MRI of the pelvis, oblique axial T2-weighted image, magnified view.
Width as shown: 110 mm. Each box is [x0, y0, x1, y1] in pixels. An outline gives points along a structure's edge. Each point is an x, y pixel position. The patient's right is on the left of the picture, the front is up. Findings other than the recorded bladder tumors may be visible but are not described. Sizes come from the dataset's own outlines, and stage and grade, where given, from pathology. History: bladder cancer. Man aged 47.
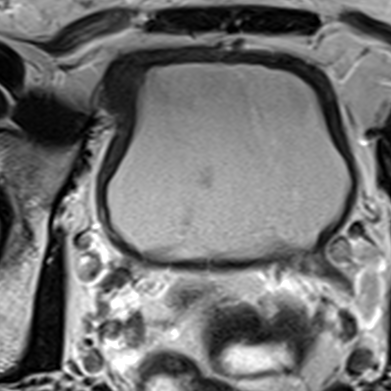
Findings: A bladder tumor is seen; it measures 8 x 6 mm on this slice. It is larger on other slices.
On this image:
- Bladder tumor: box [196, 163, 215, 188]